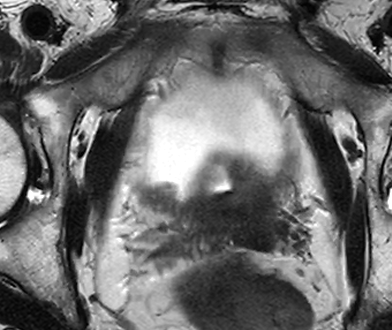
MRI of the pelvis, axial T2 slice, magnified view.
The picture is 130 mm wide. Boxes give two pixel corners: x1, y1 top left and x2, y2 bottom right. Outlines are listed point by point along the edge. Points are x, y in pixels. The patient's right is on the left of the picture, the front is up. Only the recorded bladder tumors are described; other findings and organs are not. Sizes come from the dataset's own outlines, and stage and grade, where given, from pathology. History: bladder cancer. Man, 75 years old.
There is a bladder tumor, 1.1 x 0.6 cm on this image. Its largest section is on another slice.
The bladder tumor occupies box x1=145 y1=182 x2=177 y2=201.